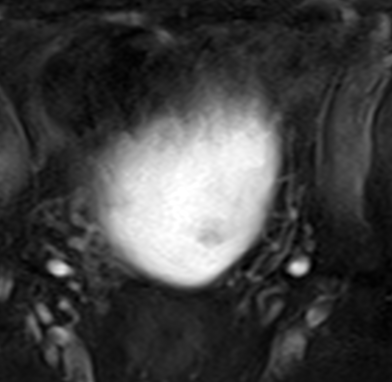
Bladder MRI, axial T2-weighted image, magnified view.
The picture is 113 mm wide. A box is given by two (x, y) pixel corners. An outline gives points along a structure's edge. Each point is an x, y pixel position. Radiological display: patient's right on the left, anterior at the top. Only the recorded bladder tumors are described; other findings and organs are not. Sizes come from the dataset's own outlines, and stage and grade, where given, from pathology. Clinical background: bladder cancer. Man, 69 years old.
A mass is seen; it measures 13 x 9 mm on this slice.
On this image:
- Mass: box (196, 218)-(237, 251)
Pathology: muscle-invasive bladder cancer, pT2, high grade.